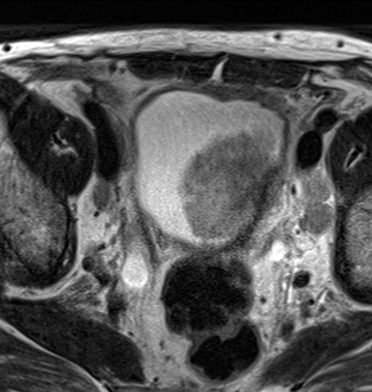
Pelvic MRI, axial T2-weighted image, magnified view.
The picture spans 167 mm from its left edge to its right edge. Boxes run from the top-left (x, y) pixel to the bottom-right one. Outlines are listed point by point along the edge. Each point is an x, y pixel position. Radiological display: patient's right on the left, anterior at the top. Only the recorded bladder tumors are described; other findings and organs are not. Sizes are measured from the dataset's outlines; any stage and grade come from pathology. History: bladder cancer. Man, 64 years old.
A bladder tumor measures 61 x 40 mm in this plane.
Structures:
- Bladder tumor: box (175, 121) to (279, 243)
Pathology: muscle-invasive bladder cancer, pT3, high grade.